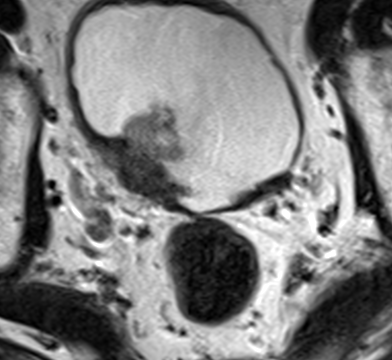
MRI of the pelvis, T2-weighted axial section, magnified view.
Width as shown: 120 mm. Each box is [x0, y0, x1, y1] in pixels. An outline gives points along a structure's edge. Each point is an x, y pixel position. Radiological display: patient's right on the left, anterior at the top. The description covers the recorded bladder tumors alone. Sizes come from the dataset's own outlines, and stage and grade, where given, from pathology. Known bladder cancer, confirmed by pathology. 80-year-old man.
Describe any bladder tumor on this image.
A bladder tumor measures 21 x 18 mm in this plane.
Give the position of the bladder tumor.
Box [123, 102, 183, 159].
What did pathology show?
On pathology this was muscle-invasive (T2, invading muscle) and high grade.